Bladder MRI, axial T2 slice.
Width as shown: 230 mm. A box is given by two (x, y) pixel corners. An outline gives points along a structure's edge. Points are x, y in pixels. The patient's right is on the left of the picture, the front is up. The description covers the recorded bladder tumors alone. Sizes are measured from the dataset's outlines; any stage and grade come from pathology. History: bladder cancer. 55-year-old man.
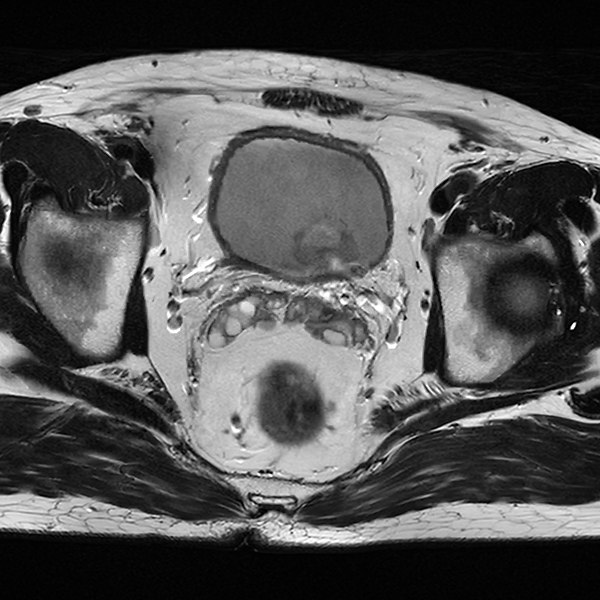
A bladder mass measures 2.7 x 2.2 cm in this plane.
The bladder mass occupies outline (317, 219) (336, 219) (346, 225) (359, 257) (346, 263) (335, 255) (326, 271) (308, 270) (294, 256) (292, 244) (303, 226).
On pathology this was non-muscle-invasive (Ta, non-invasive papillary carcinoma) and high grade.